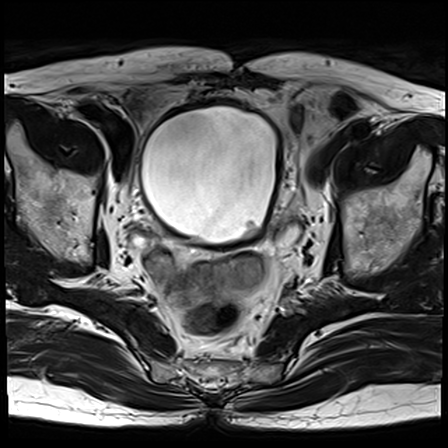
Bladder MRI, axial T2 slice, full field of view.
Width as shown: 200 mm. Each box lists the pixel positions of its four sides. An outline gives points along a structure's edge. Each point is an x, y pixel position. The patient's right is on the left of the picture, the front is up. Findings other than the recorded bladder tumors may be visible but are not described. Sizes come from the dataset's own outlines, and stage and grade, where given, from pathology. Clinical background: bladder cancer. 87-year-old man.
A bladder mass measures 12 x 9 mm in this plane.
The bladder mass lies at box left=238, top=221, right=259, bottom=238.
Pathology: non-muscle-invasive bladder cancer, pT1, high grade.